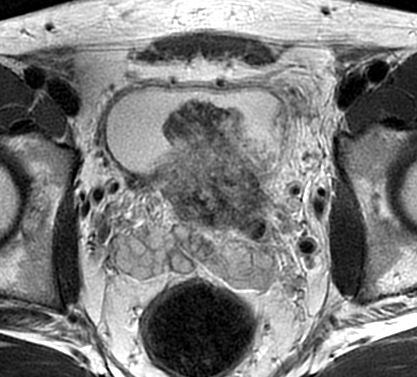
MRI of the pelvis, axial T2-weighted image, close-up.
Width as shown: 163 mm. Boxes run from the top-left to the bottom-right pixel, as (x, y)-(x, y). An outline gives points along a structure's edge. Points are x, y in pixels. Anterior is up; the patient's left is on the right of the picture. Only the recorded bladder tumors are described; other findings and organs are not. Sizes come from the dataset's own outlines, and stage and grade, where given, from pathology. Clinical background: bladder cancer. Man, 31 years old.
The tumor lies at box (146, 99)-(265, 239).
A tumor is seen; it measures 60 x 45 mm on this slice.
Recorded pathology: muscle-invasive, T4.